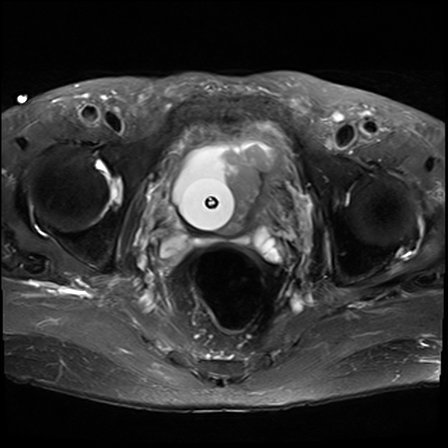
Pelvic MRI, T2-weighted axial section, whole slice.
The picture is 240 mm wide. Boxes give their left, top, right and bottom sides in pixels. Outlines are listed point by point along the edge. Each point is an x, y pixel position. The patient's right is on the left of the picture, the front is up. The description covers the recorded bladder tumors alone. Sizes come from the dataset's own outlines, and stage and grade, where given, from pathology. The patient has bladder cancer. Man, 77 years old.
A tumor is seen; it measures 59 x 35 mm on this slice.
The tumor is seen at outline (273, 140) (280, 140) (283, 144) (283, 157) (255, 202) (252, 221) (234, 233) (220, 231) (219, 227) (227, 224) (234, 213) (234, 198) (226, 184) (226, 165) (221, 150) (226, 147) (261, 149) (262, 142).
Pathology: muscle-invasive bladder cancer, pT4, high grade.